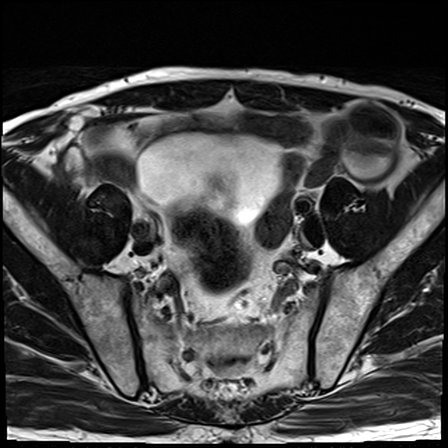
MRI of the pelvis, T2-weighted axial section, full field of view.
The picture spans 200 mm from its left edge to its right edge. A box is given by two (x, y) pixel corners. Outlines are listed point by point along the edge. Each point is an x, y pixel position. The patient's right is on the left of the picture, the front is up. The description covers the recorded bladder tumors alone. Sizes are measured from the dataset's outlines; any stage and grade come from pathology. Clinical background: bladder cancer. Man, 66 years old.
There is a bladder tumor, 20 x 13 mm on this image.
The bladder tumor is seen at box (197, 171)-(240, 198).
Pathology result: pTa, non-invasive papillary carcinoma; high grade.